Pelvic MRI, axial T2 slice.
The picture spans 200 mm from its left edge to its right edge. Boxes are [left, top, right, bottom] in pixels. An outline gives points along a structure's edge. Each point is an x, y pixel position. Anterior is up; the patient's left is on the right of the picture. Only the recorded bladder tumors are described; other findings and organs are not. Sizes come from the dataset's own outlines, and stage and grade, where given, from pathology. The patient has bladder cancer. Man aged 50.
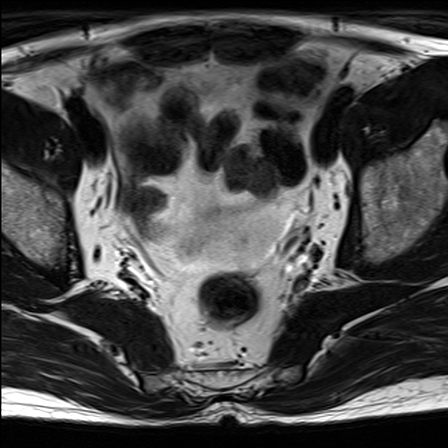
The bladder tumor occupies box [239, 238, 245, 243].
A bladder tumor is seen; it measures 3 x 2 mm on this slice. It is larger on other slices.